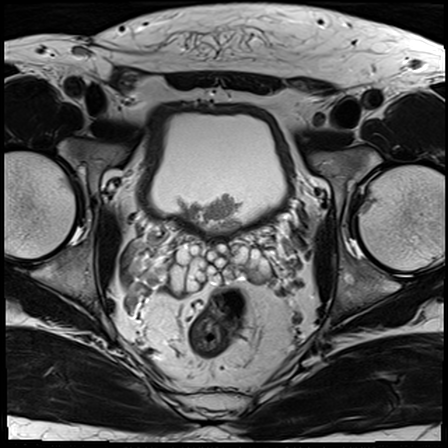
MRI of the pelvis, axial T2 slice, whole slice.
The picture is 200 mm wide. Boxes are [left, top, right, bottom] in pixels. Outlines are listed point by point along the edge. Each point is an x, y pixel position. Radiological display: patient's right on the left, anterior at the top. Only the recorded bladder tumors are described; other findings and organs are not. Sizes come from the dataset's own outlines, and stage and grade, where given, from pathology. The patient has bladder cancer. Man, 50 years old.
Findings: A mass is seen; it measures 32 x 21 mm on this slice.
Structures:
- Mass: box [176, 193, 243, 234]
Pathology result: pTa, non-invasive papillary carcinoma; low grade.